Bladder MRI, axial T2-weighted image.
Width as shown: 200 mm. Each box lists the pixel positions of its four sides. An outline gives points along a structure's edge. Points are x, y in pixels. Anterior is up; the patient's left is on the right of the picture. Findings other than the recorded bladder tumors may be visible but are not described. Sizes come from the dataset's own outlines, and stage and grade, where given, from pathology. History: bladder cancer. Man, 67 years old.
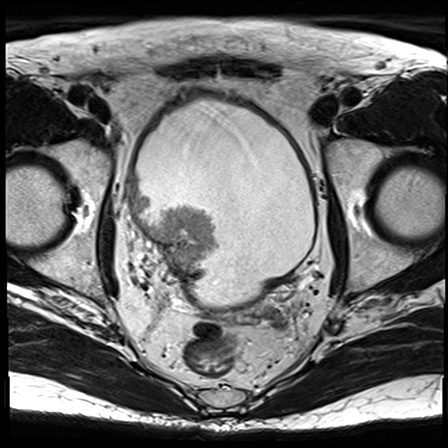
A mass is seen on the patient's right; it measures 6.5 x 3.2 cm on this slice.
The mass lies at outline (135, 170) (140, 191) (149, 198) (143, 212) (147, 217) (156, 217) (161, 205) (182, 202) (209, 210) (216, 219) (217, 251) (200, 262) (206, 268) (199, 279) (200, 298) (188, 294) (188, 277) (168, 241) (151, 235) (133, 213).
Pathology recorded a high-grade, muscle-invasive tumor (pT2).